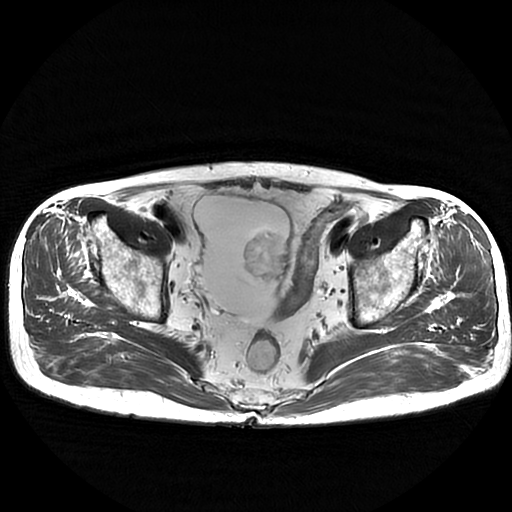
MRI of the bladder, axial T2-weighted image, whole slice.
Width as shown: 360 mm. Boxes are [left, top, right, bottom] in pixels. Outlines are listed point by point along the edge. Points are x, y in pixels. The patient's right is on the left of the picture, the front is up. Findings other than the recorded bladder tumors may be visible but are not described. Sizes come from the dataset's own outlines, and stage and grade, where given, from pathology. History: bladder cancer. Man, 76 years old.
A bladder mass is seen; it measures 38 x 33 mm on this slice.
On this image:
- Bladder mass: outline 260,229 282,236 288,250 290,258 288,268 277,279 264,279 261,274 255,275 245,265 244,247
Pathology recorded a high-grade, muscle-invasive tumor (pT2).